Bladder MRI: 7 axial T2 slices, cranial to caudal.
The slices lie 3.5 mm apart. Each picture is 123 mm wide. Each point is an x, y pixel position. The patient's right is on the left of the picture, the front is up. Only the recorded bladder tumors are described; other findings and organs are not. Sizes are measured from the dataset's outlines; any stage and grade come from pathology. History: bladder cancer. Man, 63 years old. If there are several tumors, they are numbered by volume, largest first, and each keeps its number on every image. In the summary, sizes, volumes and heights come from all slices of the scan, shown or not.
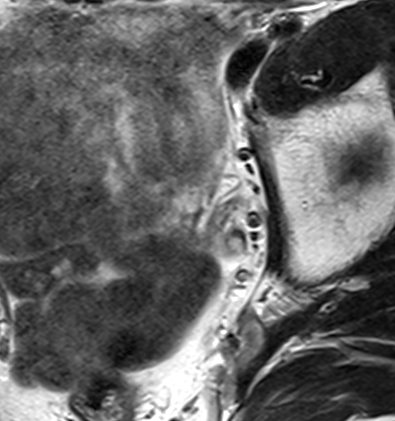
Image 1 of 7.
This image lies above the recorded tumor.
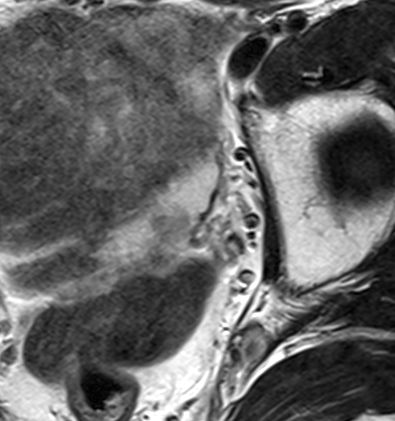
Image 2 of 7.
There is a mass to the patient's left of the midline, 13 x 10 mm on this image. This slice lies above its largest section. Position: mass (175, 225).
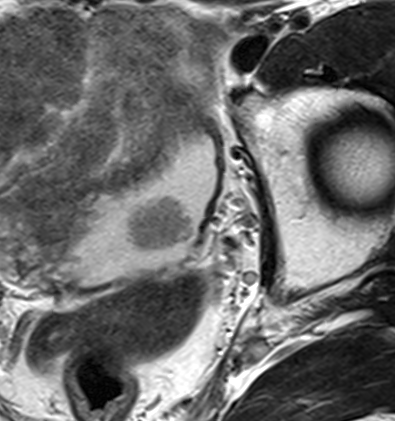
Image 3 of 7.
A mass to the patient's left of the midline measures 22 x 20 mm in this plane. Position: mass (156, 223).
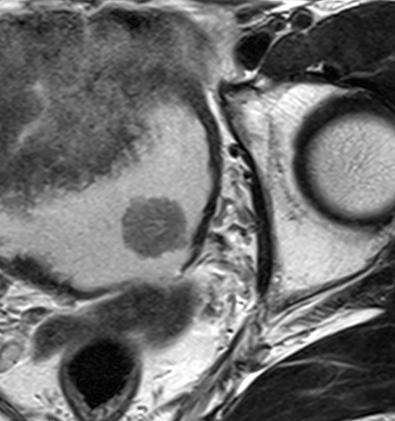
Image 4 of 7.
There is a mass to the patient's left of the midline, 23 x 22 mm on this image. Position: mass (150, 226).
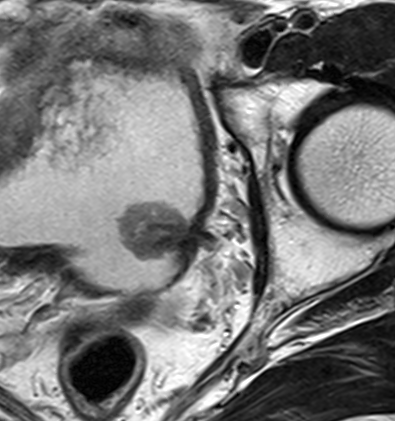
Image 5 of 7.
There is a mass to the patient's left of the midline, 23 x 20 mm on this image. Position: mass (149, 231).
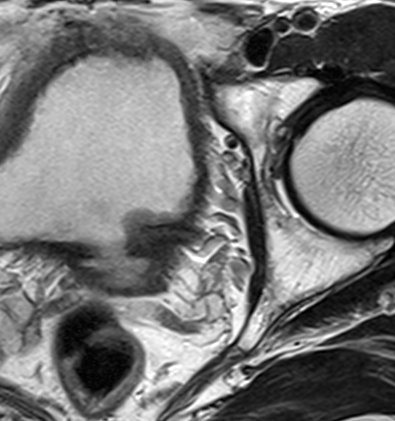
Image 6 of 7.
There is a mass to the patient's left of the midline, 28 x 14 mm on this image. It is larger on other slices. Position: mass (135, 222).
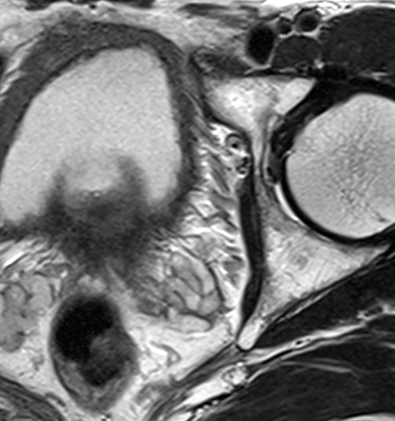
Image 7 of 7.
The slice passes just below the recorded tumor.
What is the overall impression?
There is one recorded bladder tumor. The tumor: 23 x 22 x 18 mm to the patient's left of the midline, about 4 mL; largest cross-section at or near image 4. Recorded pathology: non-muscle-invasive, Ta.